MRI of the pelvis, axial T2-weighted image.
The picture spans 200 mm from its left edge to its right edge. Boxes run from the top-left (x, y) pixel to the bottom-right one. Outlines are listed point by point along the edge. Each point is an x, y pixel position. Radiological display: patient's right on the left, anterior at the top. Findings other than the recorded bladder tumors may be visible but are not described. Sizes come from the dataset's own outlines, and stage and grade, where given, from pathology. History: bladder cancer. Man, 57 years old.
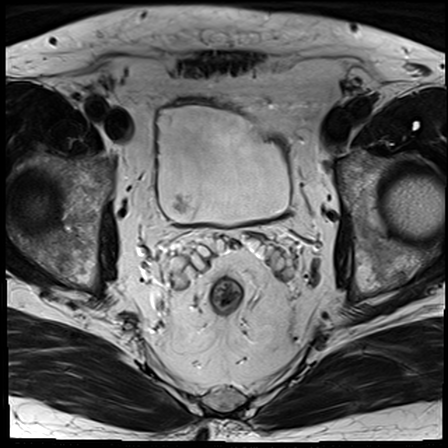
There is a tumor to the patient's right of the midline, 9 x 8 mm on this image. This slice lies below its largest section.
The tumor occupies box (172, 193) to (188, 212).